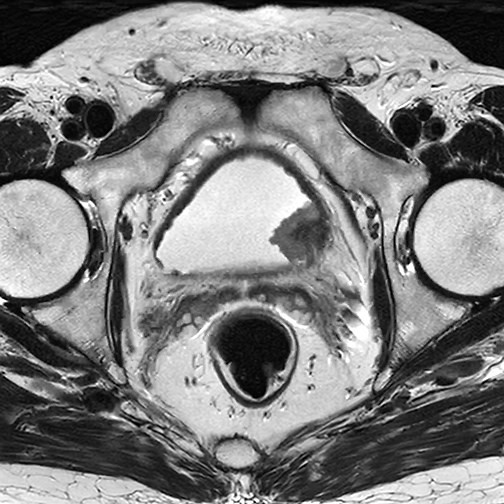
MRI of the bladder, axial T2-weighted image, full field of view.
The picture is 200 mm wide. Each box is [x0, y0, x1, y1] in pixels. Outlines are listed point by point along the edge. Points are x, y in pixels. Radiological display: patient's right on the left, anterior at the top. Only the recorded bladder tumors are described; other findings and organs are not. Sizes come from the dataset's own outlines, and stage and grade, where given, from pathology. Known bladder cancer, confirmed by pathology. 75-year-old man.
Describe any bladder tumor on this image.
A mass to the patient's left of the midline measures 2.6 x 2.1 cm in this plane.
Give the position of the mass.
Outline 306,199 313,204 320,217 322,237 312,248 308,262 291,262 281,255 269,237 276,224 296,208 301,208.
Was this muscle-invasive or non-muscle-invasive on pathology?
Recorded pathology: muscle-invasive, T2.